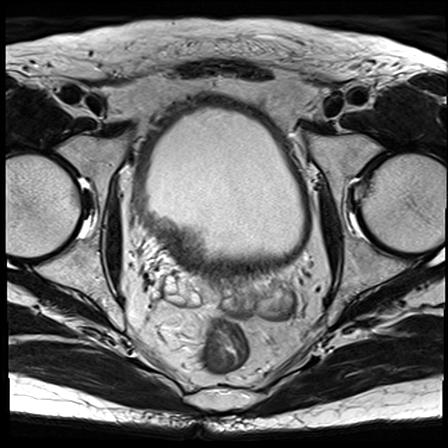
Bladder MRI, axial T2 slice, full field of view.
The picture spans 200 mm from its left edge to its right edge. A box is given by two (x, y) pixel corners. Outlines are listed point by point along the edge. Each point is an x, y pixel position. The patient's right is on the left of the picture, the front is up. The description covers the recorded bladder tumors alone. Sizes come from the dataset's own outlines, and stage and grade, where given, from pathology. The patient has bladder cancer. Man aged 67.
A tumor is seen on the patient's right; it measures 35 x 13 mm on this slice. This slice lies below its largest section.
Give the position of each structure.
The tumor is seen at outline (151, 207) (156, 209) (161, 216) (167, 216) (175, 223) (196, 224) (203, 227) (207, 233) (207, 244) (212, 255) (200, 255) (198, 252) (188, 251) (184, 241) (184, 233) (181, 230) (172, 230) (160, 226) (156, 221).